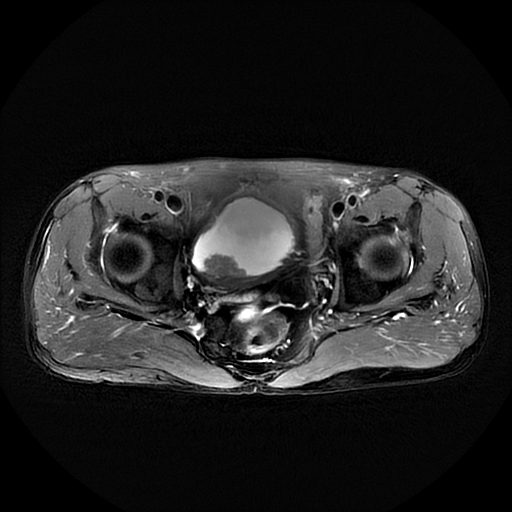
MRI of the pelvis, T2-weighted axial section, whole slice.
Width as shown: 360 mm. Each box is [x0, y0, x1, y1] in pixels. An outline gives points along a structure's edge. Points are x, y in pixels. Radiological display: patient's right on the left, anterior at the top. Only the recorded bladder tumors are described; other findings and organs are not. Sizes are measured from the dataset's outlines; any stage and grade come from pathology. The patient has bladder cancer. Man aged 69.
Findings: A bladder tumor is seen on the patient's right; it measures 3.2 x 1.9 cm on this slice.
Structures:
- Bladder tumor: box [204, 251, 245, 277]
Pathology recorded a high-grade, non-muscle-invasive tumor (pT1).